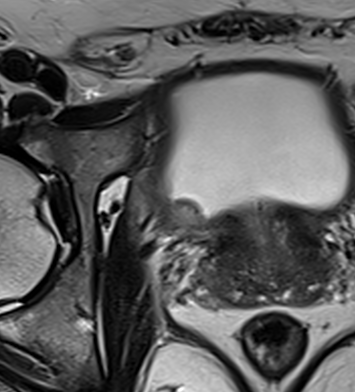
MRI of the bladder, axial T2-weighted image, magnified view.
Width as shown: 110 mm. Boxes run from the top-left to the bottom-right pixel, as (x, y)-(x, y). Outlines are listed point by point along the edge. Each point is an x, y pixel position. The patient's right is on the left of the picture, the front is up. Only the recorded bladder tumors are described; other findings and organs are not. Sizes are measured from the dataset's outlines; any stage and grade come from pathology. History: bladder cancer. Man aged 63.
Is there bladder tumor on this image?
A mass on the patient's right measures 12 x 7 mm in this plane. It is larger on other slices.
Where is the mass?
Box (172, 198)-(203, 223).